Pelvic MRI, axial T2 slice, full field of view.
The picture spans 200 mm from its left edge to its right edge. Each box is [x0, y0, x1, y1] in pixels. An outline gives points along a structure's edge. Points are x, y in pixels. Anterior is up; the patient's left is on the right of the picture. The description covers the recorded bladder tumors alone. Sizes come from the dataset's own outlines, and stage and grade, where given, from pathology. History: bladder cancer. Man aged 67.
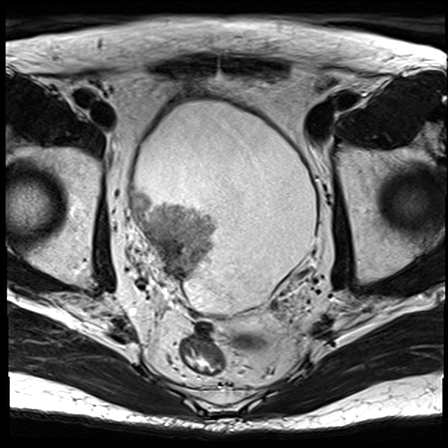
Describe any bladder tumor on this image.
A bladder mass on the patient's right measures 4.9 x 3.2 cm in this plane.
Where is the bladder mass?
Outline 143,185 143,191 151,195 150,210 161,202 181,202 191,203 196,209 207,209 217,217 219,228 213,233 213,245 209,249 212,263 199,265 196,279 186,283 182,273 179,279 168,255 153,234 139,223 135,191.
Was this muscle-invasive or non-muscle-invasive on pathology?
Pathology result: pT2, invading muscle; high grade.